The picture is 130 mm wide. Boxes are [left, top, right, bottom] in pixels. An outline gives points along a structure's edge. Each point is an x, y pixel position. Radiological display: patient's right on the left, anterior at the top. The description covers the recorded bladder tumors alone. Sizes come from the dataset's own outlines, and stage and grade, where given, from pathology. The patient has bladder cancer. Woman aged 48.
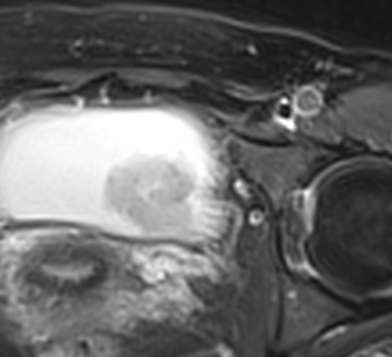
Pelvic MRI, T2-weighted axial section.
There is a bladder tumor on the patient's left, 39 x 31 mm on this image.
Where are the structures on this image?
Bladder tumor: outline 137,152 166,159 180,152 188,159 195,177 191,213 202,231 198,238 173,231 141,231 116,216 102,198 105,173.
Pathology recorded a high-grade, muscle-invasive tumor (pT2).